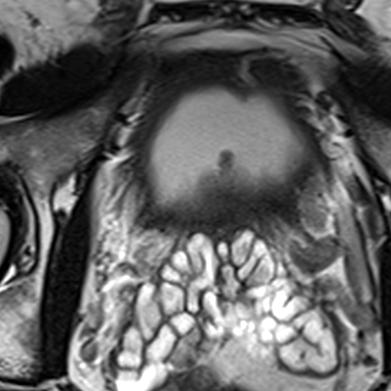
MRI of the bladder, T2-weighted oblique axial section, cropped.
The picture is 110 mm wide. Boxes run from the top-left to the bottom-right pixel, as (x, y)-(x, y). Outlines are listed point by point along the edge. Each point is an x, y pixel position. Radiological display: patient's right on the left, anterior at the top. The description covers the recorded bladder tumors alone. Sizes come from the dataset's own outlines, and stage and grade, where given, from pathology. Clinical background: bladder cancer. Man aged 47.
There is a bladder tumor, 7 x 6 mm on this image. Its largest section is on another slice.
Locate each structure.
The bladder tumor is seen at box (218, 149)-(235, 171).